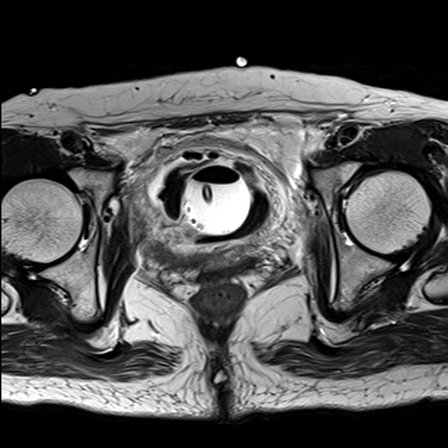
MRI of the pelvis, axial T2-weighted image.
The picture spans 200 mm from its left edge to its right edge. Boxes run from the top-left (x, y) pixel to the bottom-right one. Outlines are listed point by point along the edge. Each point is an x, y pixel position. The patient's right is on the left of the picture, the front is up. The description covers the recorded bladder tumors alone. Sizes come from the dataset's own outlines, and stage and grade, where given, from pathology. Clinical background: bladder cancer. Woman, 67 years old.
The bladder mass is seen at outline 135,220 150,223 153,226 151,235 168,245 172,255 207,252 221,254 203,268 198,269 177,270 170,275 161,275 156,269 150,270 133,249.
There is a bladder mass on the patient's right, 42 x 20 mm on this image. It is larger on other slices.